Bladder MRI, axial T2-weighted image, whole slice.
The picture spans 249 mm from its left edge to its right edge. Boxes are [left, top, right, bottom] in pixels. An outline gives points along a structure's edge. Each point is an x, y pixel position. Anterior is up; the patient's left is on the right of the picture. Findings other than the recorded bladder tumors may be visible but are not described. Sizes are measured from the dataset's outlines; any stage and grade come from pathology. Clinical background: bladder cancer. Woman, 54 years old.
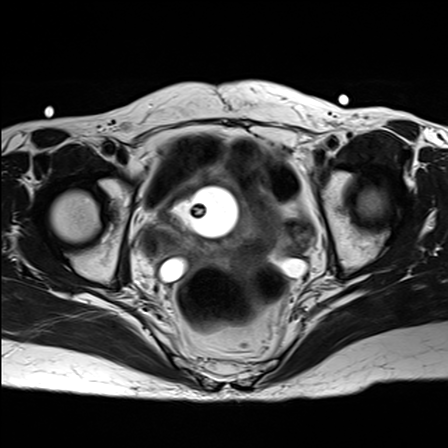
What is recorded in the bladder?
There is a bladder tumor, 48 x 45 mm on this image. It is larger on other slices.
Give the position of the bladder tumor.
Outline 212,172 228,172 234,177 254,221 252,234 248,240 227,251 206,251 195,248 170,219 177,217 185,220 205,238 214,238 231,227 238,216 238,205 226,189 207,182 207,175.